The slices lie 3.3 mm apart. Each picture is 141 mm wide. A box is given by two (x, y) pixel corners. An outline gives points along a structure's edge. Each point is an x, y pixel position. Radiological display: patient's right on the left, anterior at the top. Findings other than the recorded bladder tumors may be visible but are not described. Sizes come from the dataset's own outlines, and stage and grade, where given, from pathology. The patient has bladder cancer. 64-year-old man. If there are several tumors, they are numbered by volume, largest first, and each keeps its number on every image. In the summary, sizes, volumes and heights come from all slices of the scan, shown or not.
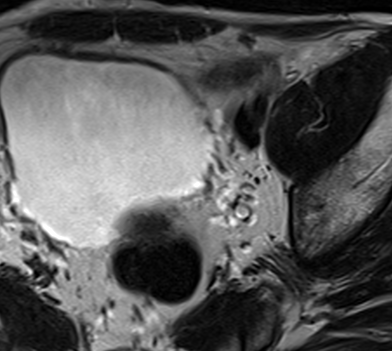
Pelvic MRI: 12 axial T2-weighted images, ordered from superior to inferior.
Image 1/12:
This image lies above the recorded tumor.
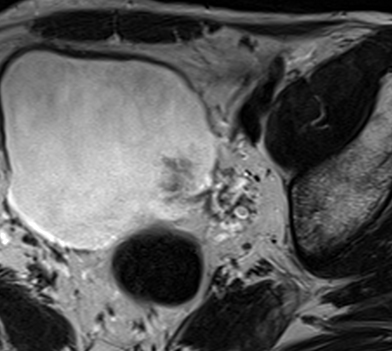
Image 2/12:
A mass to the patient's left of the midline measures 2.8 x 2.2 cm in this plane. It is larger on other slices. Position: mass box (151, 139)-(211, 206).
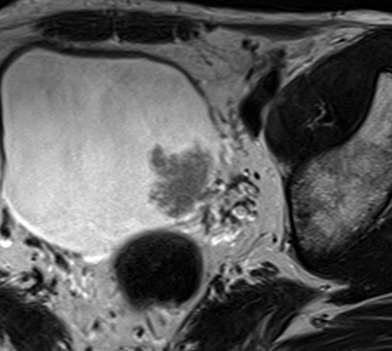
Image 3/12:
A mass to the patient's left of the midline measures 3.2 x 2.7 cm in this plane. Position: mass box (142, 134)-(213, 216).
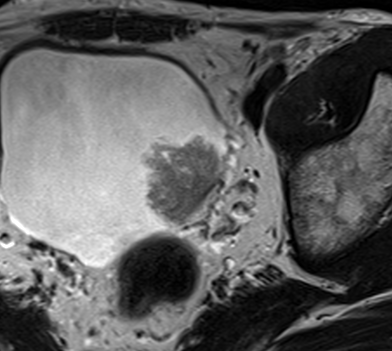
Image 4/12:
A mass to the patient's left of the midline measures 3.5 x 3.0 cm in this plane. Position: mass box (139, 132)-(220, 223).
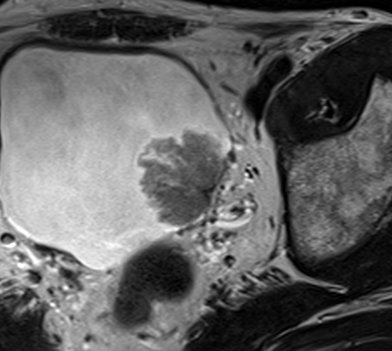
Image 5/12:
There is a mass on the patient's left, 3.8 x 3.1 cm on this image. Position: mass box (136, 125)-(225, 227).
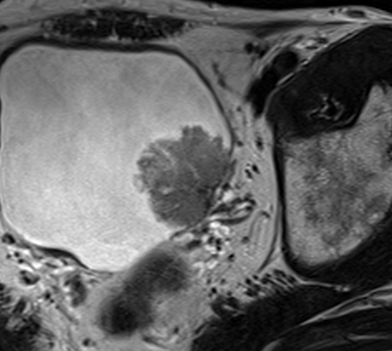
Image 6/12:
A mass is seen to the patient's left of the midline; it measures 4.1 x 3.3 cm on this slice. Position: mass box (130, 123)-(227, 227).
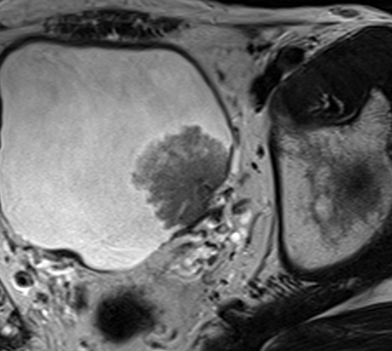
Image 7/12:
A mass is seen to the patient's left of the midline; it measures 4.0 x 3.2 cm on this slice. Position: mass box (130, 125)-(225, 230).
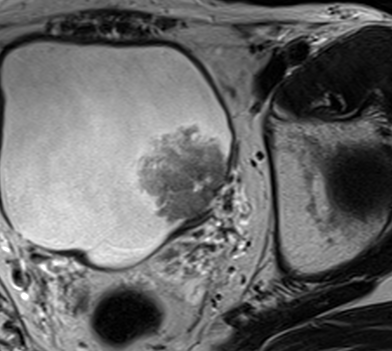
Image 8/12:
There is a mass to the patient's left of the midline, 3.9 x 3.5 cm on this image. Position: mass box (127, 122)-(225, 225).
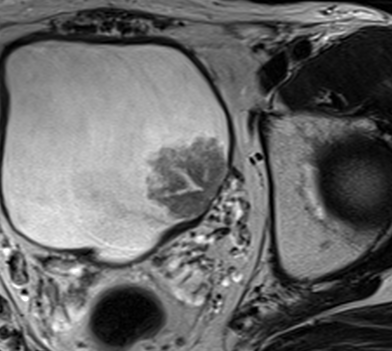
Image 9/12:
A mass is seen to the patient's left of the midline; it measures 3.4 x 3.0 cm on this slice. Position: mass box (141, 132)-(225, 218).
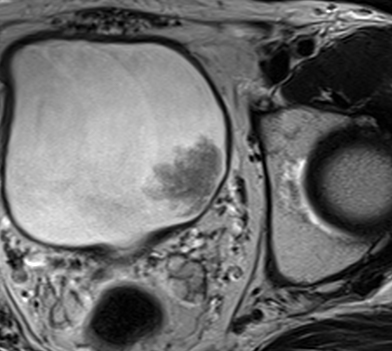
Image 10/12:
A mass to the patient's left of the midline measures 3.3 x 2.7 cm in this plane. Position: mass box (139, 132)-(221, 218).
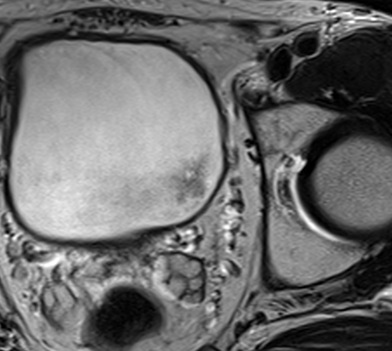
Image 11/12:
A mass on the patient's left measures 2.2 x 1.6 cm in this plane. It is larger on other slices. Position: mass box (169, 149)-(209, 204).
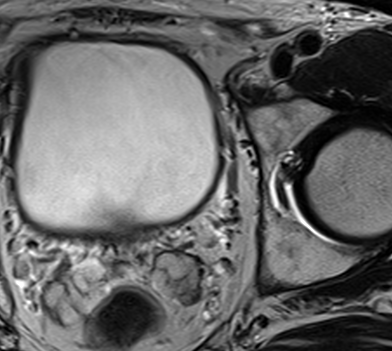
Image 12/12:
This image lies below the recorded tumor.
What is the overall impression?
- There is one recorded bladder tumor.
- The tumor: 4.1 x 3.3 x 3.3 cm to the patient's left of the midline, about 22 mL; largest cross-section at or near image 6.
- Pathology recorded a low-grade, non-muscle-invasive tumor (pTa).